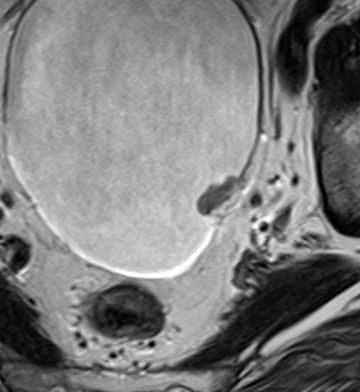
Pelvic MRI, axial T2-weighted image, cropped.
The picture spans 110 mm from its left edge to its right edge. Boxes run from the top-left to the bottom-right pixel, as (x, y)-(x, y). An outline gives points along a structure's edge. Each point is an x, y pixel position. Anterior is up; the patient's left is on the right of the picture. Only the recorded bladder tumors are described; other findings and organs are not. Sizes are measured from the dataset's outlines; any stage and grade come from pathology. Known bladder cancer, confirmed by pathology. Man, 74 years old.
A bladder mass is seen on the patient's left; it measures 1.7 x 0.8 cm on this slice.
Bladder mass: box (197, 174)-(239, 214).
Recorded pathology: muscle-invasive, T3.